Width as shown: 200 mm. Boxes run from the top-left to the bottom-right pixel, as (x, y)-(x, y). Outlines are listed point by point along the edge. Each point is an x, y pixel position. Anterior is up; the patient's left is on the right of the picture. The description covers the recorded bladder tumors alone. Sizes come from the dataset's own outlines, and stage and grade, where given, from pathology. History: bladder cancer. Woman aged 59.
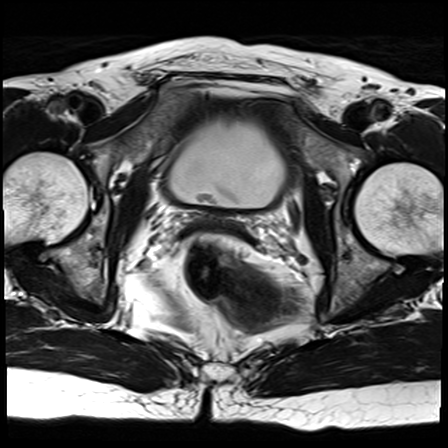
MRI of the bladder, axial T2-weighted image, whole slice.
A tumor measures 1.1 x 0.8 cm in this plane.
The tumor is seen at box (196, 193)-(217, 205).
On pathology this was non-muscle-invasive (Ta, non-invasive papillary carcinoma) and low grade.